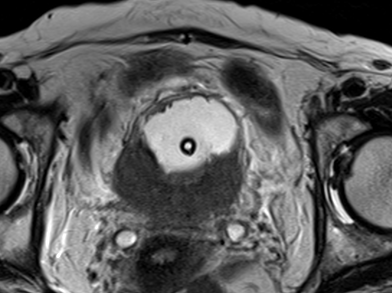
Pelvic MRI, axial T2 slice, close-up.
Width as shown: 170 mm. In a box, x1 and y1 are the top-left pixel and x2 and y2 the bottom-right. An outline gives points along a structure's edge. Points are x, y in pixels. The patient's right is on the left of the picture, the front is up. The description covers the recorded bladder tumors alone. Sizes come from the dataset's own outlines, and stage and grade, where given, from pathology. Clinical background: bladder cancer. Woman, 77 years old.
Findings: A mass measures 6.0 x 5.3 cm in this plane.
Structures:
- Mass: outline 133,120 140,123 151,151 167,170 185,169 225,150 228,143 236,144 245,159 238,205 202,228 151,232 143,226 111,190 124,133
Recorded pathology: muscle-invasive, T4.